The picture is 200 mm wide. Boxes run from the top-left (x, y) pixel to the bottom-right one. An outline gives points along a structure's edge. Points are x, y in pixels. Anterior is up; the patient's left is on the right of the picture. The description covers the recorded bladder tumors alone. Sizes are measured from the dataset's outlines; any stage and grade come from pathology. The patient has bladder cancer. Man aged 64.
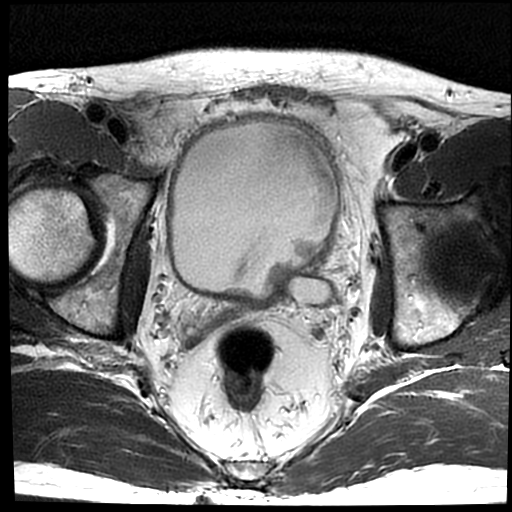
MRI of the pelvis, axial T2 slice, full field of view.
Two tumor areas are recorded; sizes are in this plane. Area 1: 3.1 x 1.3 cm. Area 2: 1.3 x 1.0 cm to the patient's left of the midline.
[{"name": "tumor area 1", "at": "outline 275,260 278,262 290,260 292,267 298,267 287,281 269,295 260,298 245,296 238,292 222,291 223,288 241,288 259,293 268,276 268,267"}, {"name": "tumor area 2", "at": "box (292, 239) to (324, 258)"}]
Pathology result: pT2, invading muscle; high grade.